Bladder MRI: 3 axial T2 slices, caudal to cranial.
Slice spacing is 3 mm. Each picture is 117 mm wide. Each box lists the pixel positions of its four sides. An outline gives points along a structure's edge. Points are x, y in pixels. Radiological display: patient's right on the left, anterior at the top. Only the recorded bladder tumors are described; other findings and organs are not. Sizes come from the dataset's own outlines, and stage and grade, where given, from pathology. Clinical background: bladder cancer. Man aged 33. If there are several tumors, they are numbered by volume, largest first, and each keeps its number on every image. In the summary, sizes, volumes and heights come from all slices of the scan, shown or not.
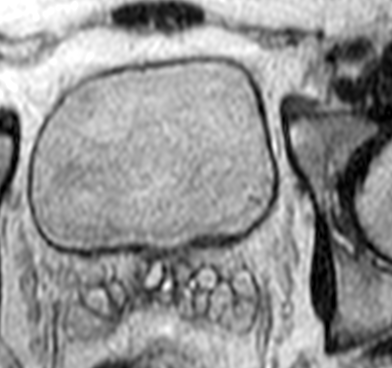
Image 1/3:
This image lies below the recorded tumor.
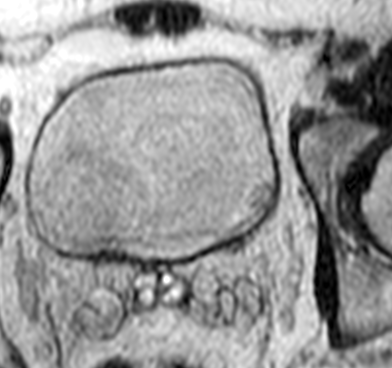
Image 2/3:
There is a bladder tumor on the patient's left, 11 x 7 mm on this image. Position: bladder tumor box left=245, top=182, right=272, bottom=213.
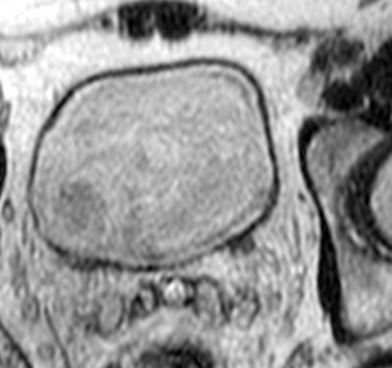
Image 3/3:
A bladder tumor to the patient's left of the midline measures 7 x 5 mm in this plane. Its largest section is on another slice. Position: bladder tumor box left=253, top=190, right=270, bottom=211.
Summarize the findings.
There is one recorded bladder tumor. The tumor: 11 x 7 mm on the patient's left; largest cross-section at or near image 2. Recorded pathology: non-muscle-invasive, T1.